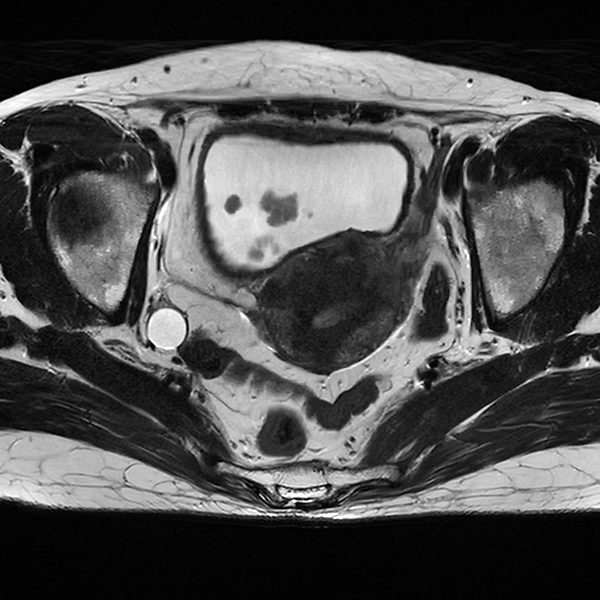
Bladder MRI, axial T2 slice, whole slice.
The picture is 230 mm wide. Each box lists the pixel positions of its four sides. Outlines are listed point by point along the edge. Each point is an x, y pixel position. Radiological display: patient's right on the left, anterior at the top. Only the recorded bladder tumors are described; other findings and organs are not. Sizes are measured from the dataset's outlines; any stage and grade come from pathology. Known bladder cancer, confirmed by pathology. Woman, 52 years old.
Three tumor areas are recorded; sizes are in this plane. Area 1: 1.8 x 1.7 cm, above its largest section. Area 2: 1.4 x 0.9 cm. Area 3: 8 x 6 mm to the patient's right of the midline.
Tumor area 1: outline (269, 189) (274, 189) (280, 195) (289, 192) (298, 193) (297, 218) (294, 221) (277, 227) (269, 226) (264, 222) (270, 215) (259, 206) (258, 202) (261, 194).
Tumor area 2: outline (260, 236) (272, 237) (279, 244) (277, 252) (272, 253) (265, 249) (259, 260) (247, 259) (245, 253) (255, 237).
Tumor area 3: box left=224, top=193, right=241, bottom=212.